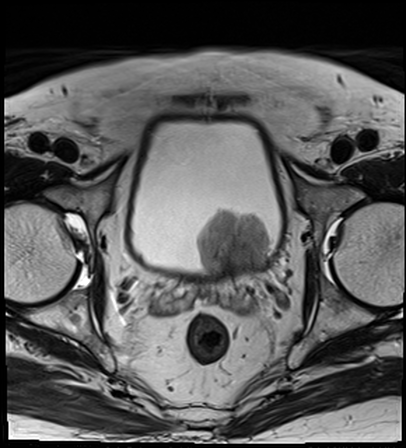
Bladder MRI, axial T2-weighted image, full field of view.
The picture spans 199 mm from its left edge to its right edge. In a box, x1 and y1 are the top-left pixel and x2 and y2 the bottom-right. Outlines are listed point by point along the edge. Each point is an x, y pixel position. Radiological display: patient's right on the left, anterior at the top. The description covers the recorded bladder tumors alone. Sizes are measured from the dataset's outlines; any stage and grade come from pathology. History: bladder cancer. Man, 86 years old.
A mass measures 38 x 37 mm in this plane.
[{"name": "mass", "at": "box x1=195 y1=207 x2=272 y2=276"}]
On pathology this was non-muscle-invasive (T1, invading subepithelial connective tissue) and high grade.